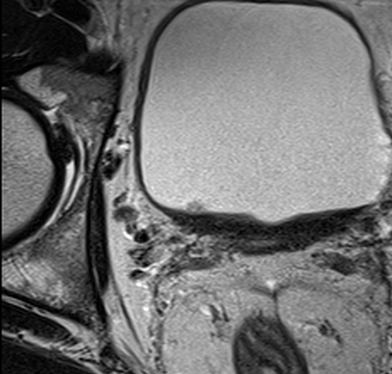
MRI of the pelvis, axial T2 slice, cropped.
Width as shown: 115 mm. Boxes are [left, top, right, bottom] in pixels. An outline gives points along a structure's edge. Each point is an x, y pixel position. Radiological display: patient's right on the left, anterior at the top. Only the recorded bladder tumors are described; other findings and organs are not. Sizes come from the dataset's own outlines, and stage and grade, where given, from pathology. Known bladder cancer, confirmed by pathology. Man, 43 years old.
Findings: There is a bladder mass on the patient's right, 6 x 4 mm on this image.
Positions:
- Bladder mass: box [186, 201, 205, 214]
Pathology: non-muscle-invasive bladder cancer, pTa, low grade.